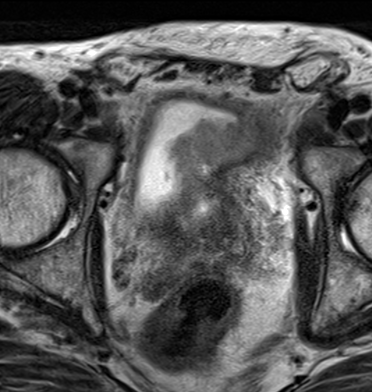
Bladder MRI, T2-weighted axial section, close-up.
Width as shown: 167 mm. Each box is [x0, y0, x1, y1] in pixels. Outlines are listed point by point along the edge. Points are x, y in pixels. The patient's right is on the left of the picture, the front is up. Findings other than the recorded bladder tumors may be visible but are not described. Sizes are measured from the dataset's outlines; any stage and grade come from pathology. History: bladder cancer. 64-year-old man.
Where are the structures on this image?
The bladder tumor occupies outline 248,106 265,106 272,113 277,127 273,149 217,173 199,201 185,213 180,213 169,197 160,171 160,155 166,139 192,114 233,117.
There is a bladder tumor, 6.2 x 4.1 cm on this image.
Pathology result: pT3, invading perivesical tissue; high grade.